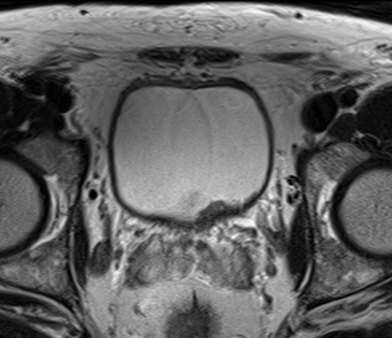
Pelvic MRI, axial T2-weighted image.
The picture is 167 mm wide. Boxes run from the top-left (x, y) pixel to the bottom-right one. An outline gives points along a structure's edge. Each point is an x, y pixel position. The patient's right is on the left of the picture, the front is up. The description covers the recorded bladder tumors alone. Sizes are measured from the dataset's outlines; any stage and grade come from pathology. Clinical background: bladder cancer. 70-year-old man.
Structures:
- Mass: outline 254,191 259,191 259,194 238,212 227,212 204,222 194,222 196,213 207,203 213,200 224,200 228,202 227,203 231,206 235,203 232,202 232,199 243,203 246,197
A mass is seen; it measures 3.1 x 1.0 cm on this slice.
On pathology this was non-muscle-invasive (Ta, non-invasive papillary carcinoma) and high grade.